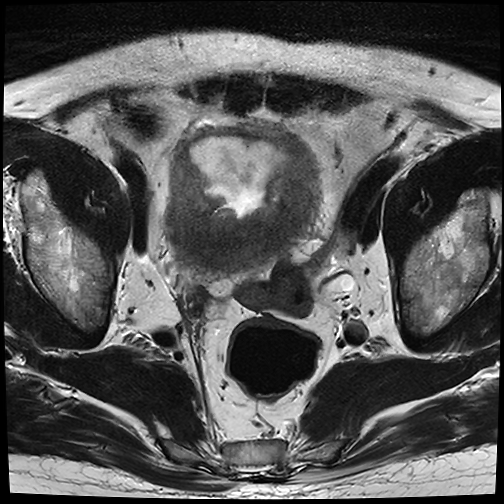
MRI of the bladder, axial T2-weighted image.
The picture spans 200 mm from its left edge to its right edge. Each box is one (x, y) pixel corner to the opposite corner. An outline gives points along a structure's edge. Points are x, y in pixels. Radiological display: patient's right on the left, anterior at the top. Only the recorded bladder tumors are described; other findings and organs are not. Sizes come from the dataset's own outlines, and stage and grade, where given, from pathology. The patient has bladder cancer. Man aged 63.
Findings: There is a bladder tumor, 7.0 x 6.2 cm on this image.
Positions:
- Bladder tumor: outline 293,130 309,146 319,200 288,253 245,272 224,273 189,266 170,252 163,235 163,184 175,146 192,143 191,154 216,198 242,215 264,201 283,159 284,138
Pathology recorded a high-grade, muscle-invasive tumor (pT2).